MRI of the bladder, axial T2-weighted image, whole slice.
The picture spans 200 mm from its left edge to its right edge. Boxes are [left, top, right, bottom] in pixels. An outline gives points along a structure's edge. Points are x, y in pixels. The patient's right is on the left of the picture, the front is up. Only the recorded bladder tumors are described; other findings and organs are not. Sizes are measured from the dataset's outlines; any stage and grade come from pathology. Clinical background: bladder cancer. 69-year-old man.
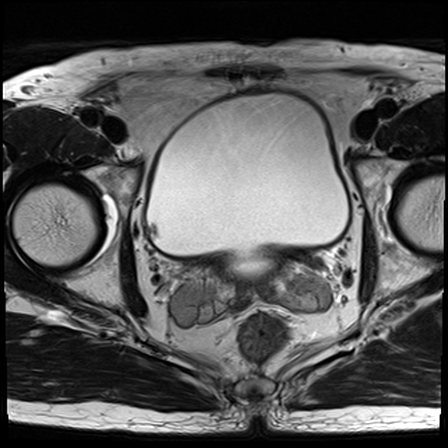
A bladder tumor on the patient's right measures 8 x 4 mm in this plane. It is larger on other slices.
Structures:
- Bladder tumor: box [150, 223, 159, 238]